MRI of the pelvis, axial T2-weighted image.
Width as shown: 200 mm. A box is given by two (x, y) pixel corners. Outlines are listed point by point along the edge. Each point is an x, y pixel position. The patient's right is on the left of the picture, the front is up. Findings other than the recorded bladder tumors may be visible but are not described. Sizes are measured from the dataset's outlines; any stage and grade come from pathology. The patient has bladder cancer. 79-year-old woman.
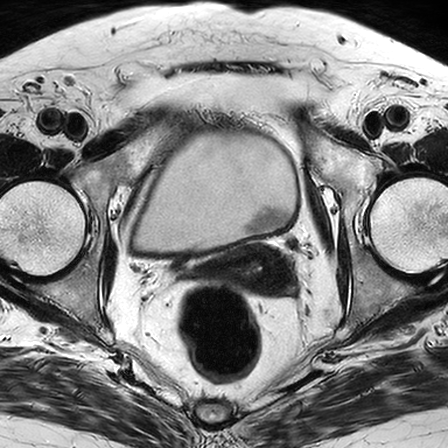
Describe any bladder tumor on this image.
A bladder mass to the patient's left of the midline measures 22 x 12 mm in this plane.
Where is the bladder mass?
Outline (263, 205) (284, 209) (289, 211) (291, 215) (287, 222) (277, 229) (246, 233) (246, 221).
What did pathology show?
Pathology: non-muscle-invasive bladder cancer, pTa, low grade.